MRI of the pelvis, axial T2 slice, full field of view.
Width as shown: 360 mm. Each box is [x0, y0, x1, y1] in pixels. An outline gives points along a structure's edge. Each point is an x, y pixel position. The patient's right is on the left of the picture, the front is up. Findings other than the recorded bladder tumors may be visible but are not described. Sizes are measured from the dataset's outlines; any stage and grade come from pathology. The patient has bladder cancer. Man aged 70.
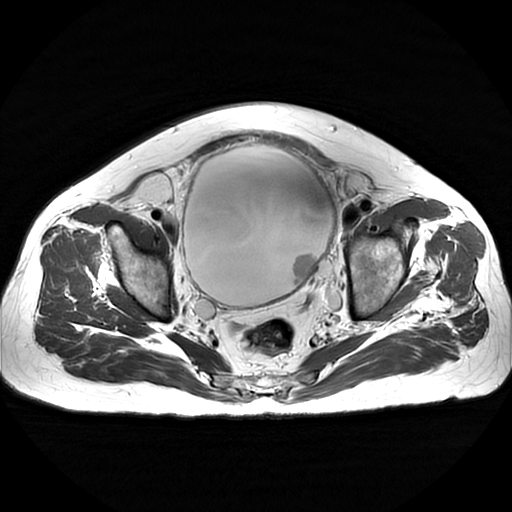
A mass is seen on the patient's left; it measures 2.6 x 1.5 cm on this slice.
The mass is seen at outline 307,253 311,253 312,256 316,256 316,265 312,265 308,269 307,275 302,276 298,282 294,284 295,275 293,263 300,255.
On pathology this was non-muscle-invasive (T1, invading subepithelial connective tissue) and high grade.